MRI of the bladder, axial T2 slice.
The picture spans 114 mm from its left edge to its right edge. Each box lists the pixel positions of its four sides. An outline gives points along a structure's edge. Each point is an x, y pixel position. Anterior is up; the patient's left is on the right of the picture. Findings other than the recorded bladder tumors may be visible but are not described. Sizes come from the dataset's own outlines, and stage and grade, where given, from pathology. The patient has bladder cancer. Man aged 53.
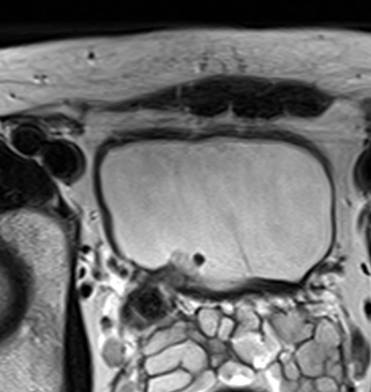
A mass measures 1.5 x 0.9 cm in this plane.
Positions:
- Mass: box left=171, top=247, right=205, bottom=286
Recorded pathology: muscle-invasive, T2.